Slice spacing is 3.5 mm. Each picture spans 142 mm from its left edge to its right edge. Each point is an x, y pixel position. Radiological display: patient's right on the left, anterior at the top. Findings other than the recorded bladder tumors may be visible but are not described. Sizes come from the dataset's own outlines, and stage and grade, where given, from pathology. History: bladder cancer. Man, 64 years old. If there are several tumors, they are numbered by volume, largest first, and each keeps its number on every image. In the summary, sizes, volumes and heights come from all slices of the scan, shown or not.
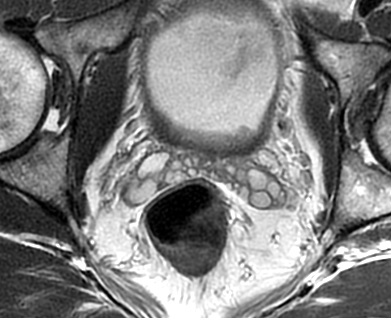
Pelvic MRI: 11 axial T2 slices, inferior to superior.
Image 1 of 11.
This image lies below the recorded tumor.
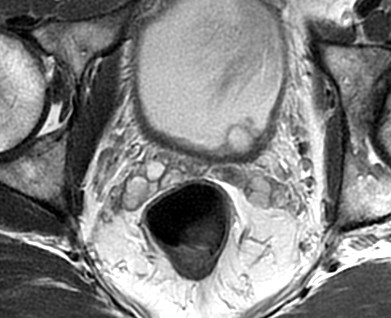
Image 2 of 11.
A bladder tumor measures 25 x 8 mm in this plane. Position: bladder tumor (192, 146).
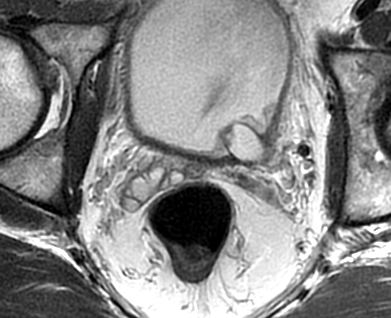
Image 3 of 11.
A bladder tumor measures 37 x 10 mm in this plane. Position: bladder tumor (218, 149).
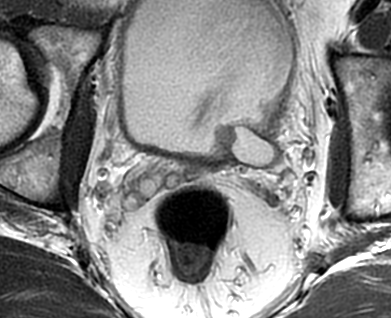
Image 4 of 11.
There are two recorded tumor areas on this image, sized in this plane. Tumor (larger area) at (270, 108): 22 x 8 mm on the patient's left. Tumor (smaller area) at (225, 135): 14 x 9 mm.
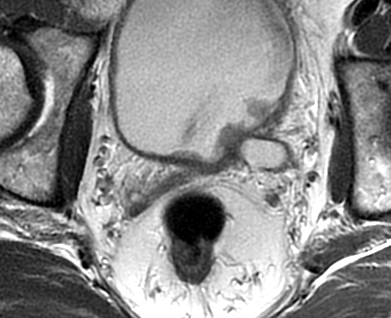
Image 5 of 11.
Two tumor areas are recorded; sizes are in this plane. Tumor (larger area) at (230, 135): 32 x 13 mm. Tumor (smaller area) at (261, 109): 13 x 10 mm to the patient's left of the midline.
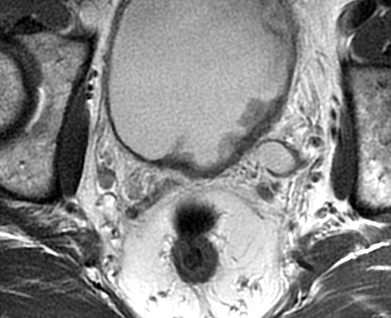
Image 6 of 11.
Two tumor areas are recorded; sizes are in this plane. Tumor (larger area) at (229, 144): 32 x 15 mm. Tumor (smaller area) at (255, 111): 17 x 9 mm to the patient's left of the midline.
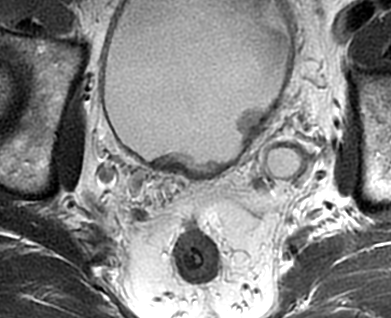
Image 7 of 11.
There are two recorded tumor areas on this image, sized in this plane. Tumor (larger area) at (179, 159): 29 x 8 mm. Tumor (smaller area) at (250, 118): 15 x 8 mm.
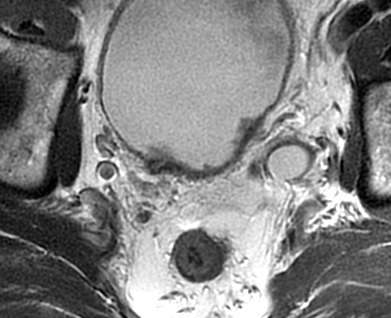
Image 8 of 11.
There are three recorded tumor areas on this image, sized in this plane. Tumor (largest area) at (158, 157): 16 x 12 mm to the patient's right of the midline. Tumor (smaller area) at (246, 123): 17 x 6 mm. Tumor (smaller area) at (205, 167): 4 x 3 mm.
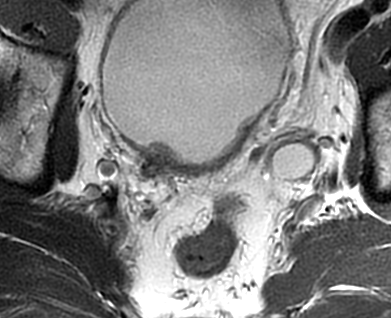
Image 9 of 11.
Two tumor areas are recorded; sizes are in this plane. Tumor (larger area) at (159, 155): 15 x 12 mm on the patient's right. Tumor (smaller area) at (243, 128): 24 x 7 mm.
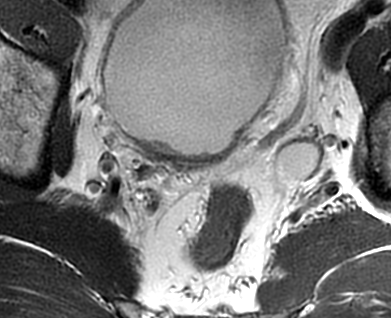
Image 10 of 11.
A bladder tumor to the patient's right of the midline measures 17 x 5 mm in this plane. It is larger on other slices. Position: bladder tumor (155, 145).
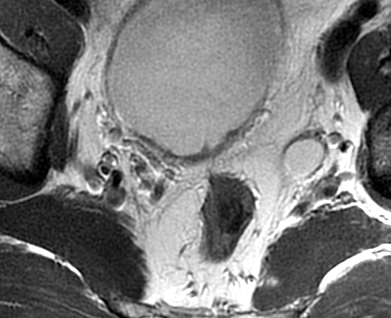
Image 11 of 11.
This image lies above the recorded tumor.
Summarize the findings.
A single bladder tumor is recorded. The tumor: 32 x 15 x 32 mm, about 5 mL; largest cross-section at or near image 6. On pathology this was muscle-invasive (T2, invading muscle) and high grade.